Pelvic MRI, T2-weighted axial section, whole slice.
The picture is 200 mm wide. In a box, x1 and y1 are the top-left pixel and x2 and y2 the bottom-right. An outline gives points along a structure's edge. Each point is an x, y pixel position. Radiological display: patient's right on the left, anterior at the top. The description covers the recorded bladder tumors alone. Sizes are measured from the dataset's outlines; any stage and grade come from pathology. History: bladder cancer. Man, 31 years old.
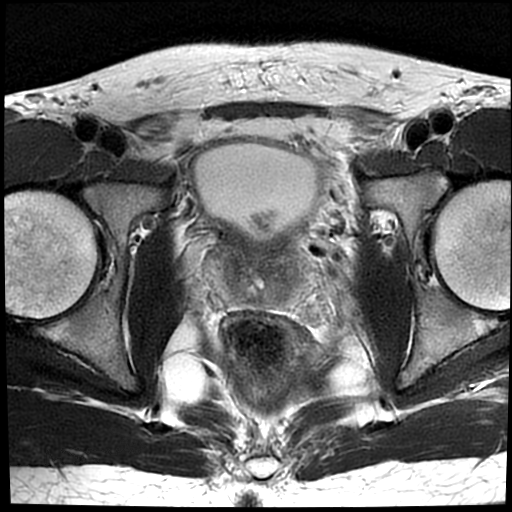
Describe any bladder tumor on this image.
There is a mass, 14 x 13 mm on this image. This slice lies below its largest section.
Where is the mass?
Box x1=248 y1=206 x2=279 y2=234.